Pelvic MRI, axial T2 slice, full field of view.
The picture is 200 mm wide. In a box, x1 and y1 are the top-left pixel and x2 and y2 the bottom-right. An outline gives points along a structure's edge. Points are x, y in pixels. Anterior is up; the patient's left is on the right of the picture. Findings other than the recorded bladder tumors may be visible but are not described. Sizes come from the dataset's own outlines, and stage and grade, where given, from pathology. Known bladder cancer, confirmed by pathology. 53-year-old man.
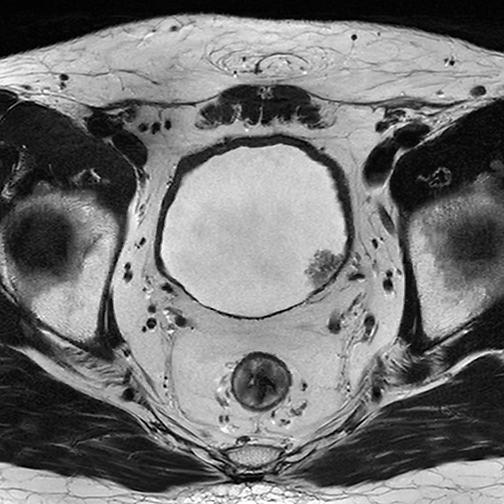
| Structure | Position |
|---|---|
| mass | outline 318,250 340,253 343,259 338,262 326,281 319,287 315,287 305,277 303,267 309,263 309,258 |
A mass to the patient's left of the midline measures 18 x 13 mm in this plane.
Pathology recorded a low-grade, non-muscle-invasive tumor (pTa).